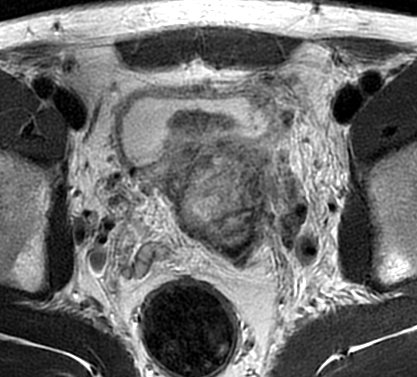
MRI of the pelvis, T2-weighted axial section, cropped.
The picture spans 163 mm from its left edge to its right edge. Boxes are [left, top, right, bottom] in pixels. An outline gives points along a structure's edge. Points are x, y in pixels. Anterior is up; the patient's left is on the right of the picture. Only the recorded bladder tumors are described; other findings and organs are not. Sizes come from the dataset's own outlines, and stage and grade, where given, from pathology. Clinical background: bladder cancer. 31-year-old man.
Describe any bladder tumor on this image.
A bladder mass is seen; it measures 6.4 x 6.0 cm on this slice.
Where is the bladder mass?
Outline 179,109 231,115 240,132 281,131 270,159 274,199 247,253 236,262 181,233 165,213 158,188 135,174 137,164 160,149 166,121.
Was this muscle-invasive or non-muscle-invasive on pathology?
Recorded pathology: muscle-invasive, T4.